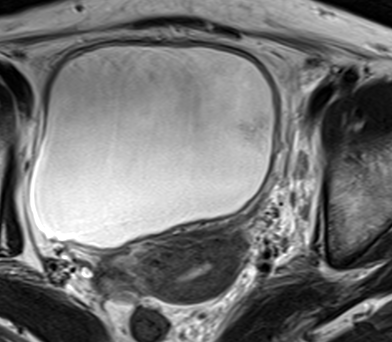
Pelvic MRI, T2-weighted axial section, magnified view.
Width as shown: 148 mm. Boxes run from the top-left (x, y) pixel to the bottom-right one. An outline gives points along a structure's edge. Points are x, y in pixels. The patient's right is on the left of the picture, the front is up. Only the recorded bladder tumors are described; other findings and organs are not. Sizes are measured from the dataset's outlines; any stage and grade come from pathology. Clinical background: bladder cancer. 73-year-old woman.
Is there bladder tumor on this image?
A tumor on the patient's left measures 19 x 15 mm in this plane. Its largest section is on another slice.
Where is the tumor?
Box (237, 108) to (275, 157).